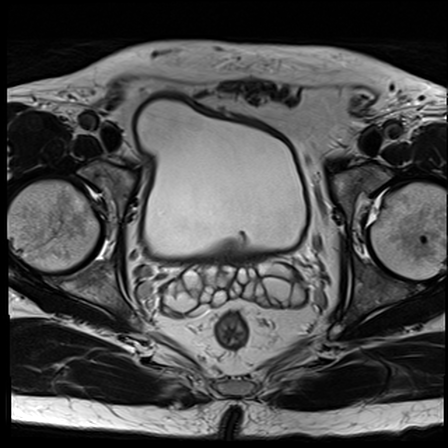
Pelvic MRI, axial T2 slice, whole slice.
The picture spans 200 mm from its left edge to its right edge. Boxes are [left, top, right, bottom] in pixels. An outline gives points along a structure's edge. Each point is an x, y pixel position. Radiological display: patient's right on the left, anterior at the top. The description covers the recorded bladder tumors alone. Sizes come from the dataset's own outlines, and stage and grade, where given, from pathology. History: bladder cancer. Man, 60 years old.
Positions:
- Mass: box [238, 231, 248, 247]
There is a mass, 8 x 5 mm on this image. Its largest section is on another slice.